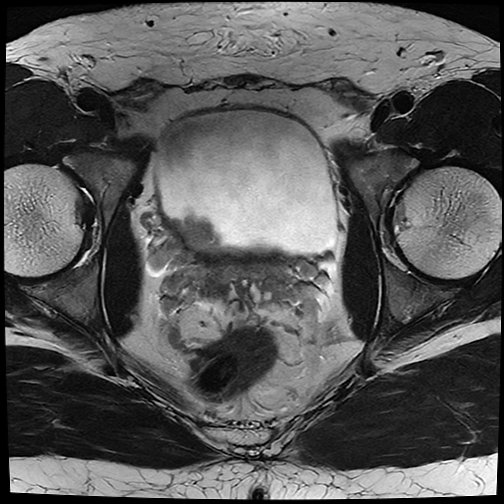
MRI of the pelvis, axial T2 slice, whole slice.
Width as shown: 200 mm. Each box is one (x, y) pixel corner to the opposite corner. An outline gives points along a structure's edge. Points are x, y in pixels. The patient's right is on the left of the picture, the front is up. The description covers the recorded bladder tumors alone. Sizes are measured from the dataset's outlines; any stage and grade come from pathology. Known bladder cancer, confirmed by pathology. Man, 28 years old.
A bladder tumor on the patient's right measures 23 x 15 mm in this plane. It is larger on other slices.
The bladder tumor occupies outline 176,215 205,217 222,233 222,246 215,252 189,249 174,227 173,219.